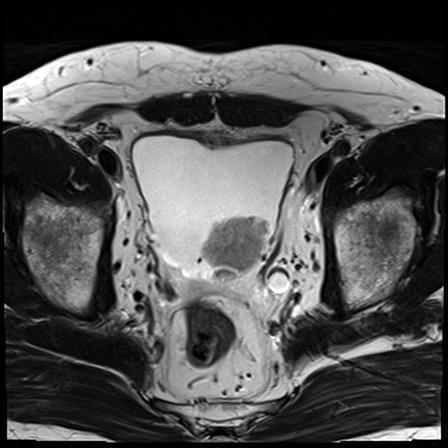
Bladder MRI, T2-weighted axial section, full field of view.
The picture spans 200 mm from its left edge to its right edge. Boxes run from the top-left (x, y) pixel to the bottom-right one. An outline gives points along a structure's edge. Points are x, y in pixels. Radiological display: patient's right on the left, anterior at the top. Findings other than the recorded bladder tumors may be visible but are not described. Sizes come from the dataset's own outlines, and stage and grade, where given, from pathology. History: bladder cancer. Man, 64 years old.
There is a tumor, 3.8 x 2.8 cm on this image.
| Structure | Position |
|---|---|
| tumor | box (195, 214) to (271, 279) |
Recorded pathology: non-muscle-invasive, Ta.